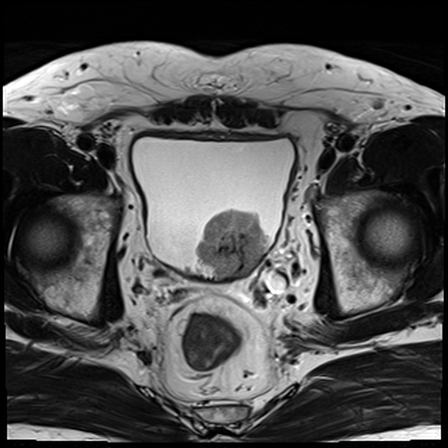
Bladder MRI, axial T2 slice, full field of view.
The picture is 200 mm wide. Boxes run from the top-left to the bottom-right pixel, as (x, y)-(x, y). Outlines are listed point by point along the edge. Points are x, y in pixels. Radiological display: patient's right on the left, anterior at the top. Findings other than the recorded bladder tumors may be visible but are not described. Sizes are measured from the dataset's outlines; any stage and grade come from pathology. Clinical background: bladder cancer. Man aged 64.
Two tumor areas are recorded; sizes are in this plane. Area 1: 37 x 31 mm. Area 2: 9 x 4 mm.
Tumor area 1 is seen at box (196, 209)-(271, 279).
Tumor area 2 lies at outline (185, 265) (189, 265) (189, 268) (191, 269) (193, 269) (195, 268) (198, 268) (202, 272) (199, 275) (198, 273) (196, 273) (196, 269) (195, 268) (193, 269) (193, 270) (192, 270) (191, 272) (184, 272) (184, 269) (185, 268).
On pathology this was non-muscle-invasive (Ta, non-invasive papillary carcinoma) and high grade.